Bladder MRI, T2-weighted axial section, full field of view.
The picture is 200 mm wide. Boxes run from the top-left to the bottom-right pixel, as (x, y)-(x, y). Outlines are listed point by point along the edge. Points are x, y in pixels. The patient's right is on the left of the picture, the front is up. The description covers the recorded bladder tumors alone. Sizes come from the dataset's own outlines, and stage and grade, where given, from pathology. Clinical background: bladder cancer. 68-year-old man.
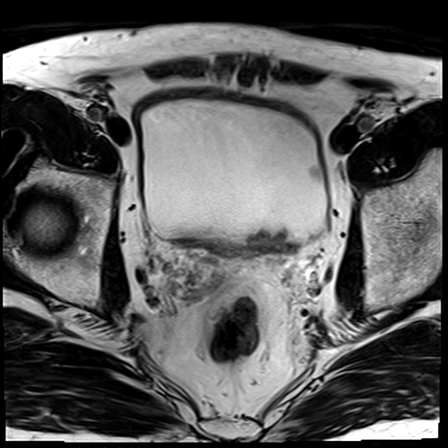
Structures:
- Tumor area 1: box (242, 227)-(289, 245)
- Tumor area 2: box (307, 162)-(322, 182)
There are two recorded tumor areas on this image, sized in this plane. Area 1: 23 x 10 mm to the patient's left of the midline. Area 2: 10 x 8 mm on the patient's left.
Each is recorded as non-muscle-invasive (pT1), high grade.